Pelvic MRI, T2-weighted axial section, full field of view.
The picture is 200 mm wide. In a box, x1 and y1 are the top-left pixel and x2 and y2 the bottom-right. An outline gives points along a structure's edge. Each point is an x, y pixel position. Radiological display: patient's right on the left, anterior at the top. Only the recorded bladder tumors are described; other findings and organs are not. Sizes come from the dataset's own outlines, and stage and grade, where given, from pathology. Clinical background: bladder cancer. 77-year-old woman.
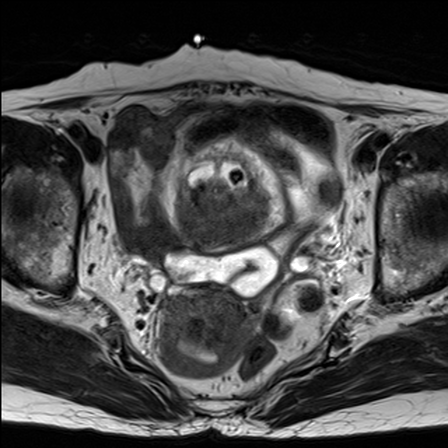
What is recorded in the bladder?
There is a bladder tumor, 49 x 44 mm on this image.
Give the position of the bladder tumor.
Box x1=169 y1=164 x2=275 y2=251.
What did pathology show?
Pathology recorded a high-grade, muscle-invasive tumor (pT4).